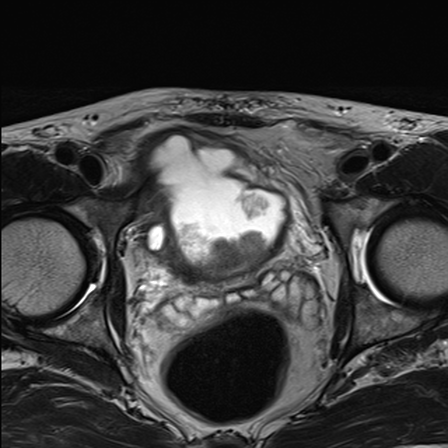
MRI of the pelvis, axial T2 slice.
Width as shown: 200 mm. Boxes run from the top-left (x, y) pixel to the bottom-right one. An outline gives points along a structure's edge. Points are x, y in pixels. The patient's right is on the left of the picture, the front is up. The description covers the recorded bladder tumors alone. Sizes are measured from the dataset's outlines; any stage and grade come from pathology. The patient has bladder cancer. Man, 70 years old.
Tumor area 1 is seen at outline 175,221 196,221 200,227 200,231 209,234 210,241 207,259 205,263 198,265 185,255 172,224.
Tumor area 2 occupies outline 238,185 244,185 248,191 263,192 270,200 266,216 252,221 247,221 240,205 234,199.
Tumor area 3 is seen at outline 252,228 255,228 265,238 265,248 262,252 248,254 245,247 237,240 240,234.
There are three recorded tumor areas on this image, sized in this plane. Area 1: 24 x 15 mm, largest section on another slice. Area 2: 19 x 15 mm. Area 3: 14 x 12 mm.